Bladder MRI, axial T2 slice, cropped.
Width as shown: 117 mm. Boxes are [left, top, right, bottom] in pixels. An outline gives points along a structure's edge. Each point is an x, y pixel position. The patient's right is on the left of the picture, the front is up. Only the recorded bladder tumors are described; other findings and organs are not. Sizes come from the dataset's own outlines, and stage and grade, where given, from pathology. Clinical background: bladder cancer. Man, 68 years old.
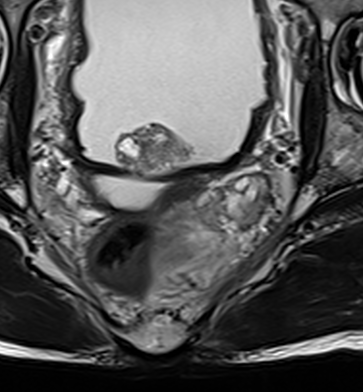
Findings: A bladder tumor is seen; it measures 27 x 18 mm on this slice.
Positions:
- Bladder tumor: outline 143,122 167,126 195,147 184,161 167,172 138,172 126,168 114,159 116,138 122,132 132,132 138,124
Pathology result: pTa, non-invasive papillary carcinoma; low grade.